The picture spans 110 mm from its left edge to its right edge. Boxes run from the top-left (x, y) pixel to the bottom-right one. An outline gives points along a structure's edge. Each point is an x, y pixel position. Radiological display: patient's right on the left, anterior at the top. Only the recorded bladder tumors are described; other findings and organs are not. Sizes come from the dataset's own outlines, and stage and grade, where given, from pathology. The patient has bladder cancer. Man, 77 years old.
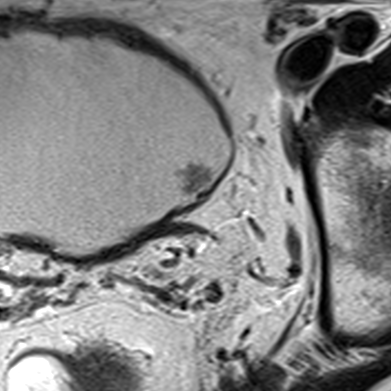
Bladder MRI, T2-weighted axial section, close-up.
There is a bladder mass on the patient's left, 1.2 x 1.1 cm on this image.
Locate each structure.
The bladder mass lies at box (174, 158) to (217, 195).
Pathology recorded a low-grade, non-muscle-invasive tumor (pTa).